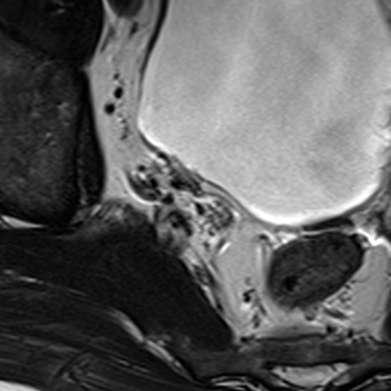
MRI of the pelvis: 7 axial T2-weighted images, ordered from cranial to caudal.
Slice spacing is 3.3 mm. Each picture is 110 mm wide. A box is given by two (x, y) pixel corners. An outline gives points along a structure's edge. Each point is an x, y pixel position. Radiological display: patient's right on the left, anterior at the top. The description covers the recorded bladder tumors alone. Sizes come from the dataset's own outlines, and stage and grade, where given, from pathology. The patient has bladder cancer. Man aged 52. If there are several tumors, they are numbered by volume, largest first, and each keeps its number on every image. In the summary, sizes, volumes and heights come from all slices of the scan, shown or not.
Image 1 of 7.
This image lies above the recorded tumor.
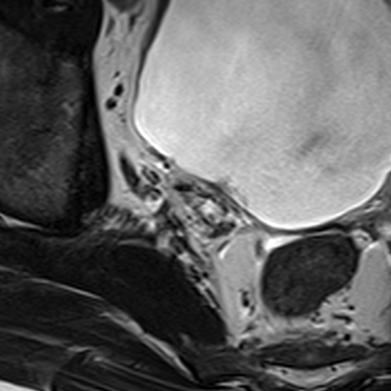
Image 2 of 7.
A bladder tumor is seen to the patient's right of the midline; it measures 1.3 x 0.5 cm on this slice. This slice lies above its largest section. Position: bladder tumor outline (214, 179) (232, 179) (232, 183) (237, 185) (234, 190) (246, 199) (246, 208) (232, 192) (226, 192) (214, 183).
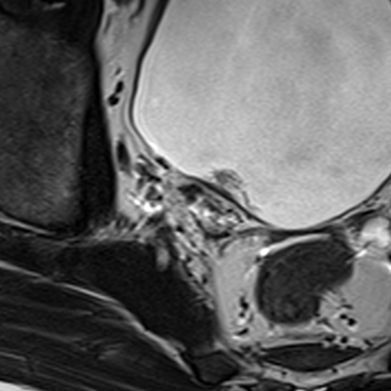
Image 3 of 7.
A bladder tumor is seen on the patient's right; it measures 1.9 x 0.8 cm on this slice. Position: bladder tumor outline (221, 168) (241, 174) (243, 183) (250, 190) (248, 199) (257, 203) (261, 210) (239, 206) (226, 192) (217, 190) (217, 181) (208, 174) (210, 170).
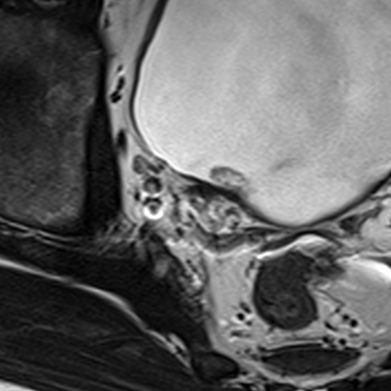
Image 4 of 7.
A bladder tumor on the patient's right measures 1.5 x 0.7 cm in this plane. Position: bladder tumor box (207, 167)-(255, 195).
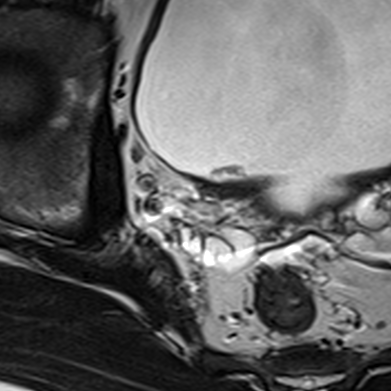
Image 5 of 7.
A bladder tumor is seen on the patient's right; it measures 1.1 x 0.5 cm on this slice. This slice lies below its largest section. Position: bladder tumor box (207, 165)-(244, 177).
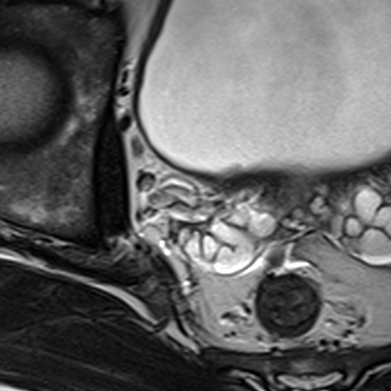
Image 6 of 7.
There is a bladder tumor to the patient's right of the midline, 6 x 4 mm on this image. This slice lies below its largest section. Position: bladder tumor box (221, 163)-(240, 173).
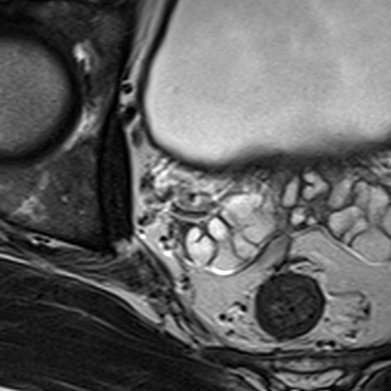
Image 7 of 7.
This image lies below the recorded tumor.
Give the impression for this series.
There is one recorded bladder tumor. The tumor: 1.9 x 0.8 x 1.6 cm on the patient's right; largest cross-section at or near image 3. Pathology recorded a low-grade, non-muscle-invasive tumor (pTa).